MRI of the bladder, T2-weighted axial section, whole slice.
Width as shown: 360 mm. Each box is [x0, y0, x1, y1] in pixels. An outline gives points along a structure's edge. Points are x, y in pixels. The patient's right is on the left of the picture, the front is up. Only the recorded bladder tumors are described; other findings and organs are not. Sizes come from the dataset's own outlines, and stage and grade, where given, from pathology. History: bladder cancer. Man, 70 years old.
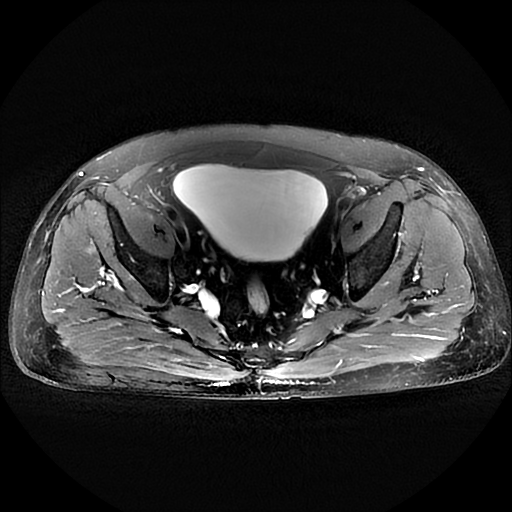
There is a mass on the patient's left, 9 x 4 mm on this image. It is larger on other slices.
[{"name": "mass", "at": "box [304, 227, 314, 236]"}]